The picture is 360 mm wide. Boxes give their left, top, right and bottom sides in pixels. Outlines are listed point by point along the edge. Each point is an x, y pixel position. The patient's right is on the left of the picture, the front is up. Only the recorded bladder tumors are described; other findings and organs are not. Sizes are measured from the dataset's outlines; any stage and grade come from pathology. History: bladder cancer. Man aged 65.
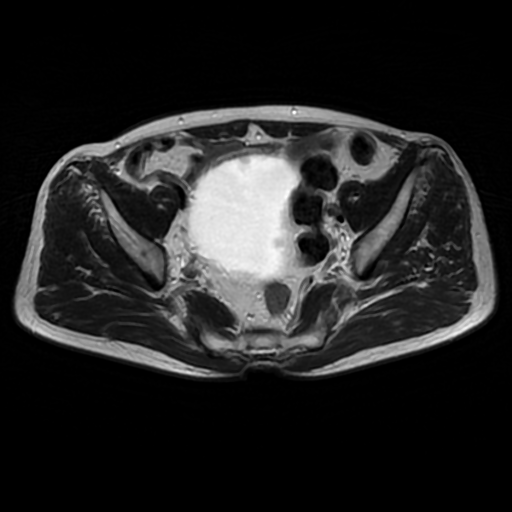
Pelvic MRI, axial T2 slice, whole slice.
Findings: A bladder tumor measures 9 x 6 mm in this plane. Its largest section is on another slice.
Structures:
- Bladder tumor: box left=239, top=155, right=250, bottom=162